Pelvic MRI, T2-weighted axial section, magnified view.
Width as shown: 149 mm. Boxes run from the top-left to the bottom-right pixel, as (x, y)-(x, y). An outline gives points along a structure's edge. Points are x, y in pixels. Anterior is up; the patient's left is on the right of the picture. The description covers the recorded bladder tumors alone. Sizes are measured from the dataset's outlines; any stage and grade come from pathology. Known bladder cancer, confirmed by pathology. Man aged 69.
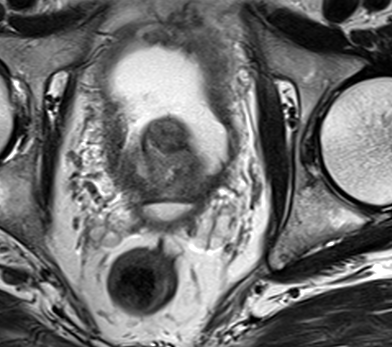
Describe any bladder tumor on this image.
A bladder mass measures 3.1 x 2.0 cm in this plane. This slice lies below its largest section.
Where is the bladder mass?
Outline (156, 115) (177, 117) (190, 138) (192, 166) (184, 186) (174, 194) (154, 189) (145, 167) (146, 128).